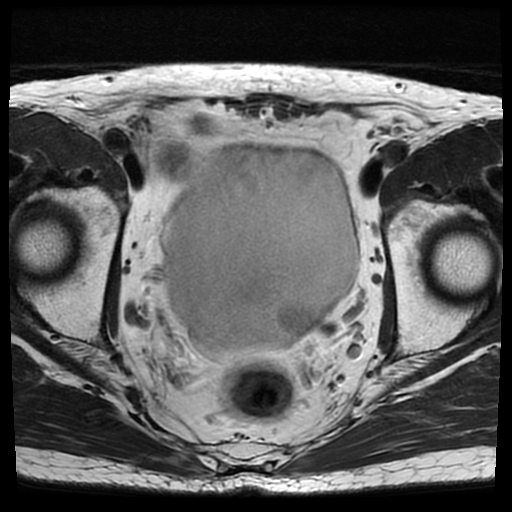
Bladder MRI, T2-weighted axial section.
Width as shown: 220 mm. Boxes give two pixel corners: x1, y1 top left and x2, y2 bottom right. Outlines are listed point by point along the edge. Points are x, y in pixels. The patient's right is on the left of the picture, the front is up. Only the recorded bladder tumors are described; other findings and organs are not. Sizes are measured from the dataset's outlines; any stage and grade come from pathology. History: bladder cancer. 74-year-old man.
The mass lies at outline 287,300 306,302 313,307 315,321 304,332 289,335 277,322 277,309.
There is a mass on the patient's left, 1.8 x 1.6 cm on this image.
On pathology this was muscle-invasive (T2, invading muscle) and high grade.